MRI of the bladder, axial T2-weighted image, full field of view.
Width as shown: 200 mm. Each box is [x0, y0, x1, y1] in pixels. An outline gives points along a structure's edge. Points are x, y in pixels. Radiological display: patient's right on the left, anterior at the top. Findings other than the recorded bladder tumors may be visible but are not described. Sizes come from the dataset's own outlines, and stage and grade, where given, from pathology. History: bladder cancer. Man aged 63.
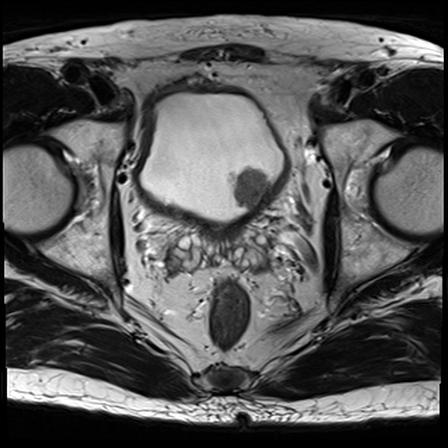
There is a bladder mass, 21 x 20 mm on this image.
Bladder mass: outline 245,164 259,168 270,181 251,210 237,206 233,198 233,186 226,181 230,170 233,168 237,174.
Pathology recorded a high-grade, non-muscle-invasive tumor (pT1).